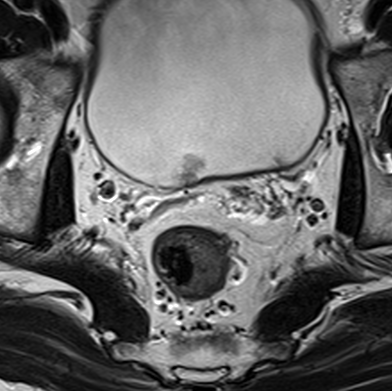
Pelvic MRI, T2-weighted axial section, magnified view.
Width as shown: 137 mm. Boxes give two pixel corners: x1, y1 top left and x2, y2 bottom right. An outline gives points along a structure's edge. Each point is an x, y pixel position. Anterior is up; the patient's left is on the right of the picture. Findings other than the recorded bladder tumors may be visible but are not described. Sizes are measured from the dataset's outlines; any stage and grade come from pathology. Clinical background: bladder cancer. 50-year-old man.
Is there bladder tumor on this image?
There is a tumor, 13 x 9 mm on this image. It is larger on other slices.
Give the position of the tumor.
Box x1=173 y1=152 x2=204 y2=185.